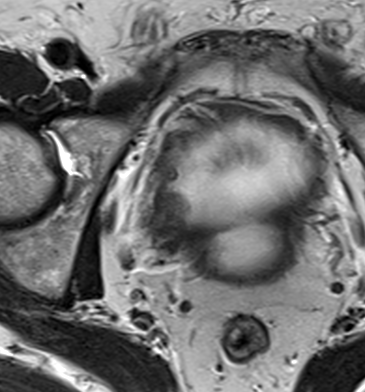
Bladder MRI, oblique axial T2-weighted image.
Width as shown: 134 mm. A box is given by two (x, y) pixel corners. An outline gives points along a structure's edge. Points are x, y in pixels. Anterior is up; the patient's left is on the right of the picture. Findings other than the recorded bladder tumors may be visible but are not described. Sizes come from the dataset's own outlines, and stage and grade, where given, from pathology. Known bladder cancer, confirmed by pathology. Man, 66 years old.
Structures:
- Bladder tumor: outline (169, 189) (180, 197) (189, 199) (189, 208) (180, 212) (176, 217) (176, 225) (159, 221) (154, 217) (161, 193)
There is a bladder tumor on the patient's right, 1.5 x 1.4 cm on this image. It is larger on other slices.